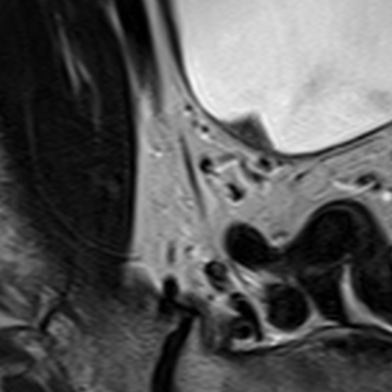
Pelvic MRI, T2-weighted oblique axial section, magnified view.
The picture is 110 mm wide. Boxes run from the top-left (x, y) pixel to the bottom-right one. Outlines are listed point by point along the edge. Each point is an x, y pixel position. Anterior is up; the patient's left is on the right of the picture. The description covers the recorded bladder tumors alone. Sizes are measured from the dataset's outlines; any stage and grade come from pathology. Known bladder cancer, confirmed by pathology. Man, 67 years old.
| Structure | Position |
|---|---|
| bladder mass | outline 246,112 257,112 260,115 265,135 279,151 276,148 263,148 221,123 221,121 235,121 |
A bladder mass is seen on the patient's right; it measures 19 x 9 mm on this slice.
Pathology result: pTa, non-invasive papillary carcinoma; low grade.